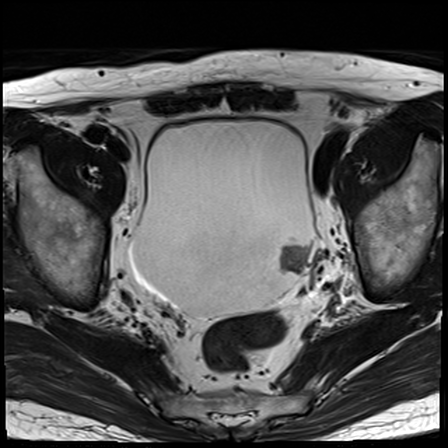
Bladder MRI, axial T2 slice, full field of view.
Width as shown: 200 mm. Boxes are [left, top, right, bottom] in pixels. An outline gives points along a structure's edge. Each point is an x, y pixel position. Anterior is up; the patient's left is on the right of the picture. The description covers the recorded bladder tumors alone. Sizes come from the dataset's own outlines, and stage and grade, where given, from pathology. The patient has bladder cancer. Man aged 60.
A bladder mass is seen to the patient's left of the midline; it measures 2.2 x 1.6 cm on this slice.
The bladder mass is seen at box [274, 237, 314, 275].
Pathology recorded a low-grade, non-muscle-invasive tumor (pTa).